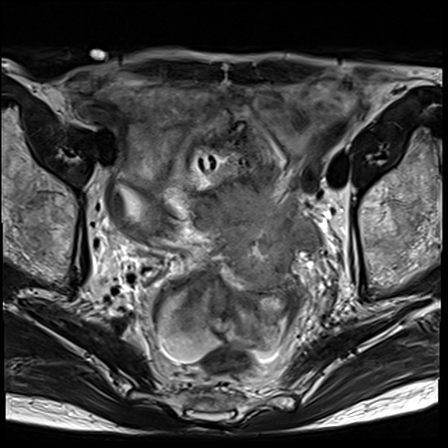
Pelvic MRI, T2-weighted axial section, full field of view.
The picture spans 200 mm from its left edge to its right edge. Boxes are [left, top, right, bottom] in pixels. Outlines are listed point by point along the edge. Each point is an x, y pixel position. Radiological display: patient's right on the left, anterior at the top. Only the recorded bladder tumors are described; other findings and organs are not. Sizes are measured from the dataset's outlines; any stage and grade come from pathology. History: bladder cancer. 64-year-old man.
There is a bladder mass, 8.2 x 5.2 cm on this image.
[{"name": "bladder mass", "at": "box [181, 127, 325, 293]"}]
Recorded pathology: muscle-invasive, T4.